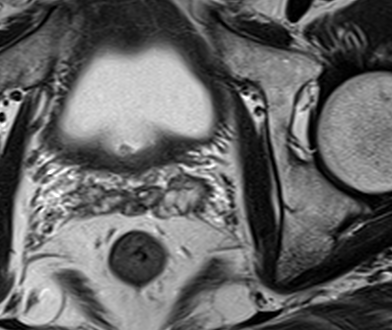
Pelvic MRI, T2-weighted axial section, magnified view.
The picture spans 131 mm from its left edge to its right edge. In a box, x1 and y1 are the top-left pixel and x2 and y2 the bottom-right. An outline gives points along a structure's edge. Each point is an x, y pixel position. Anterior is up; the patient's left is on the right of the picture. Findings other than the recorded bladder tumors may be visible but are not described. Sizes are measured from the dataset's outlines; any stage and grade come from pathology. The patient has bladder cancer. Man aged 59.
A mass is seen; it measures 5 x 4 mm on this slice.
Mass: box x1=118 y1=144 x2=132 y2=153.
Recorded pathology: non-muscle-invasive, Ta.